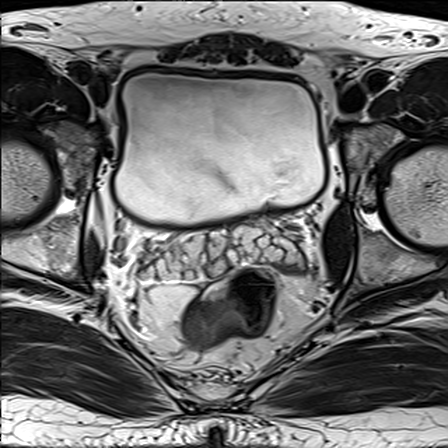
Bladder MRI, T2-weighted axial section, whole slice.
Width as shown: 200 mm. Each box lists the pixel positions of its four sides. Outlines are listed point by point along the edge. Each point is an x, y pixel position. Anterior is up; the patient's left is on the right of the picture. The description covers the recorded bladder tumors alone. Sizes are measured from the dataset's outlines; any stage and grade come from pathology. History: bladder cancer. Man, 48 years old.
There is a mass on the patient's left, 8 x 4 mm on this image. It is larger on other slices.
The mass lies at box left=262, top=195, right=275, bottom=205.